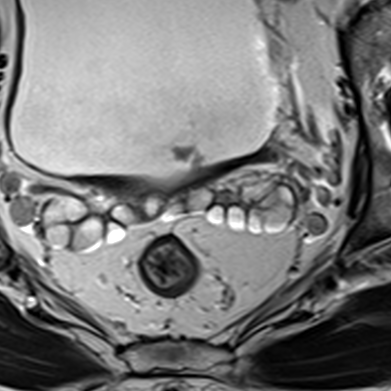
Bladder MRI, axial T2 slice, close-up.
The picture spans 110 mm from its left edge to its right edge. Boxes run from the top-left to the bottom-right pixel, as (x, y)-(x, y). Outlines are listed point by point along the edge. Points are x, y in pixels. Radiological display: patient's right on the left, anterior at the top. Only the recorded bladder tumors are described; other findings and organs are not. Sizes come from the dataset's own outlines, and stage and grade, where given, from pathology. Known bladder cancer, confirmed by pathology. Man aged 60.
Findings: A mass is seen; it measures 9 x 7 mm on this slice.
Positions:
- Mass: box (169, 143)-(199, 164)
Recorded pathology: non-muscle-invasive, Ta.